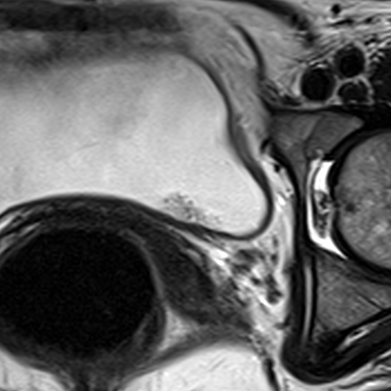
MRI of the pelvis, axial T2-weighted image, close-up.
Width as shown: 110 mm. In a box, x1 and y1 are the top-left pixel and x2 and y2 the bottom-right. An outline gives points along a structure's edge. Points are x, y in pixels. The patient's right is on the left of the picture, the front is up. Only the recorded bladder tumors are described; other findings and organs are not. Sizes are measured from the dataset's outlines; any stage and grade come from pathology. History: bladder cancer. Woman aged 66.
Findings: There is a bladder tumor on the patient's left, 21 x 8 mm on this image.
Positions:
- Bladder tumor: outline 174,190 181,190 197,206 217,214 223,228 210,228 161,210 157,201
Pathology result: pTa, non-invasive papillary carcinoma; low grade.